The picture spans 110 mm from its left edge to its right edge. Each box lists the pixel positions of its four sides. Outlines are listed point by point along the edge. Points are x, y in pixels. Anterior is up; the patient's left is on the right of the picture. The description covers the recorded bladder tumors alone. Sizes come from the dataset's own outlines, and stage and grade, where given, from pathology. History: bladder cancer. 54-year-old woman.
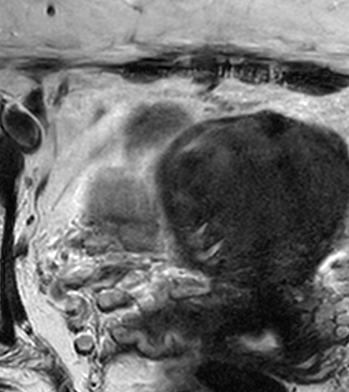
MRI of the bladder, axial T2-weighted image, close-up.
A bladder tumor to the patient's right of the midline measures 30 x 22 mm in this plane.
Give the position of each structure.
Bladder tumor: outline (108, 166) (118, 166) (144, 189) (157, 235) (146, 250) (114, 247) (83, 222) (85, 187).
Recorded pathology: muscle-invasive, T2.